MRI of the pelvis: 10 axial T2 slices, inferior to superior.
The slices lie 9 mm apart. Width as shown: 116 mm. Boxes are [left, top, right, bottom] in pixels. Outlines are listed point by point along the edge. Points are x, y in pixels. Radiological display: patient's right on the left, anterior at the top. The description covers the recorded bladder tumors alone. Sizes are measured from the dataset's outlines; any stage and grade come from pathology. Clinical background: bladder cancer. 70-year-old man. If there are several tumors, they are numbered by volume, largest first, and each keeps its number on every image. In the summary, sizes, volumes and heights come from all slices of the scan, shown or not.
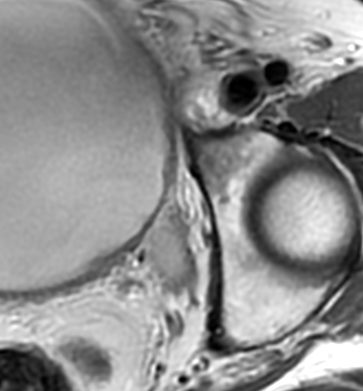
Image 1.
Tumor 1 at outline 120,252 107,270 100,270 93,266 89,266 91,261 96,261 100,257 115,257: 11 x 5 mm on the patient's left, below its largest section.
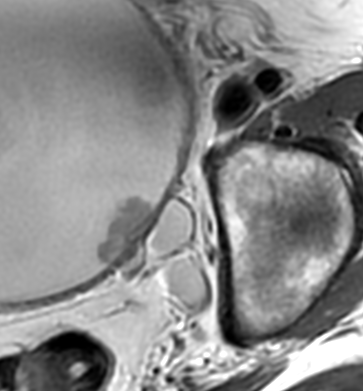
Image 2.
Tumor 1 at outline 138,197 151,202 157,210 151,230 135,235 126,244 129,248 115,259 102,259 96,248 107,239 107,232 126,204: 25 x 12 mm on the patient's left.
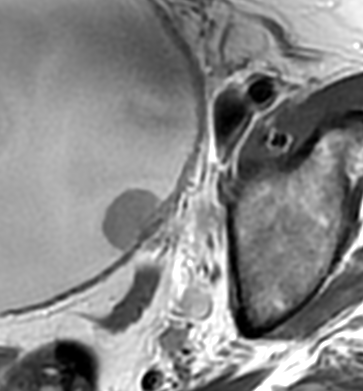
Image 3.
Tumor 1 at box [102, 188, 173, 251]: 27 x 17 mm to the patient's left of the midline.
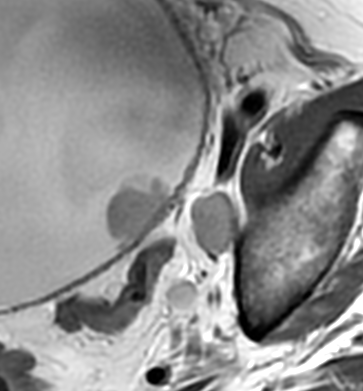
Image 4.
Tumor 1 at box [106, 179, 167, 249]: 26 x 15 mm on the patient's left.
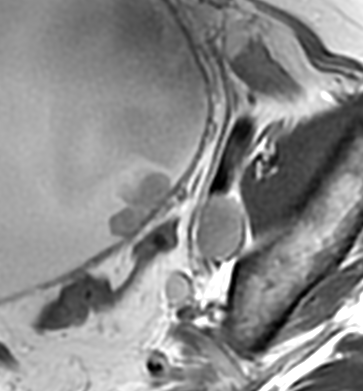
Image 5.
Tumor 1 at outline 157,171 162,171 171,179 171,186 144,219 144,226 138,228 131,237 126,237 118,230 113,232 109,219 126,206 118,186 135,191 142,179: 26 x 15 mm on the patient's left.
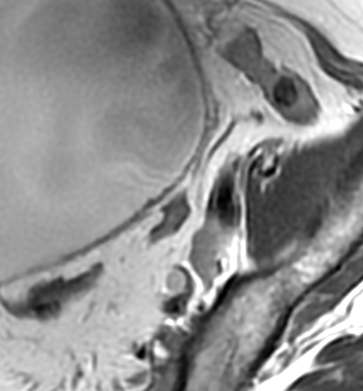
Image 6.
This image lies between recorded tumor areas.
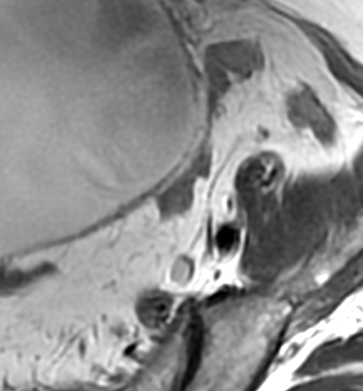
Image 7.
This image lies between recorded tumor areas.
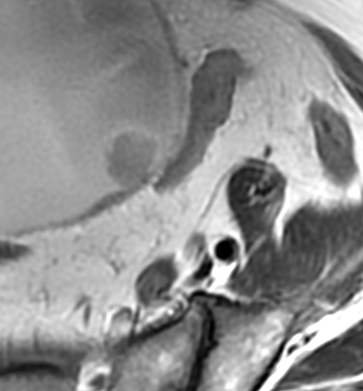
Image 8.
Tumor 2 at box [104, 130, 158, 189]: 20 x 19 mm to the patient's left of the midline.
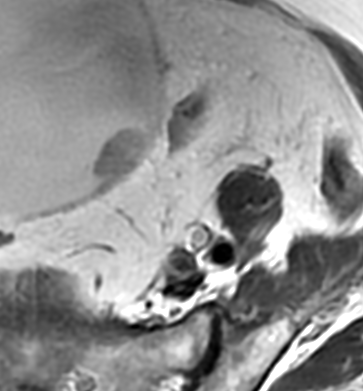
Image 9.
Tumor 2 at box [93, 126, 149, 193]: 26 x 12 mm to the patient's left of the midline.
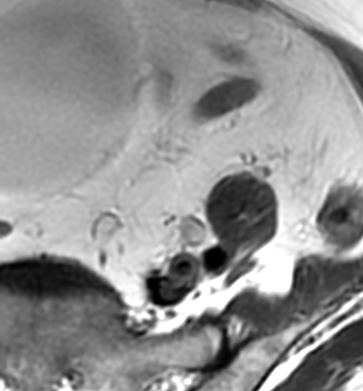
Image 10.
The slice passes just above the recorded tumors.
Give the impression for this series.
Two bladder tumors are recorded. Tumor 1: 25 x 19 x 45 mm on the patient's left, about 9 mL; largest cross-section at or near image 3. Tumor 2: 24 x 19 x 18 mm on the patient's left, about 4 mL; largest cross-section at or near image 8. Each is recorded as non-muscle-invasive (pT1), high grade.